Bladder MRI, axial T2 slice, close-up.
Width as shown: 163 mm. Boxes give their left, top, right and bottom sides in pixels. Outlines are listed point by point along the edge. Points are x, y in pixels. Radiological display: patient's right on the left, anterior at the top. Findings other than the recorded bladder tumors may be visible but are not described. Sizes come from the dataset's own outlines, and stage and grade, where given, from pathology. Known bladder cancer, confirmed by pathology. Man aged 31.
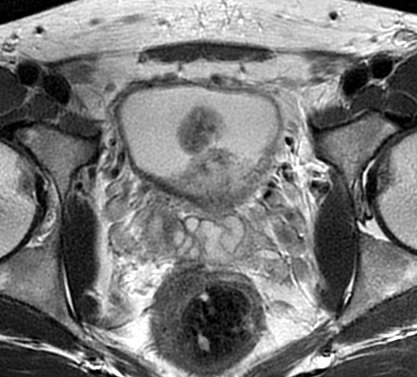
A bladder tumor is seen; it measures 3.9 x 3.1 cm on this slice. This slice lies below its largest section.
The bladder tumor occupies outline (210, 105) (227, 120) (216, 139) (248, 155) (250, 176) (239, 195) (204, 200) (184, 190) (172, 178) (174, 169) (190, 156) (180, 145) (174, 128) (187, 110).